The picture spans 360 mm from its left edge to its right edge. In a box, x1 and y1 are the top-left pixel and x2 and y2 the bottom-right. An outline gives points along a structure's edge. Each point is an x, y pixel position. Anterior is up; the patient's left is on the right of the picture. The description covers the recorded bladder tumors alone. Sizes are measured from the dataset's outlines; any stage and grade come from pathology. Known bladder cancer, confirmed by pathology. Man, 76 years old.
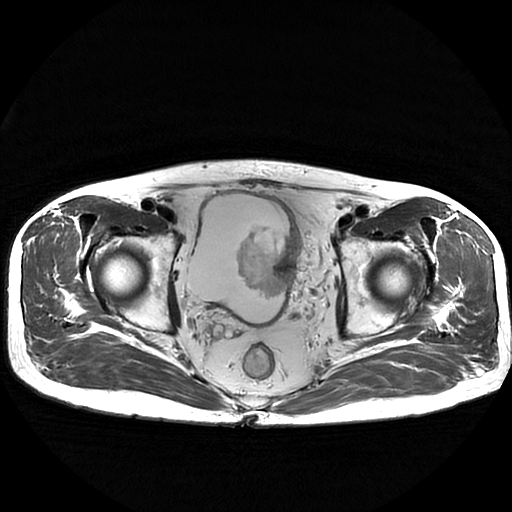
MRI of the pelvis, axial T2-weighted image, full field of view.
A mass is seen; it measures 58 x 42 mm on this slice.
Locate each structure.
The mass occupies outline 290,219 303,244 293,275 287,287 274,295 262,295 258,288 249,287 240,275 236,260 240,247 252,228 266,225 275,233 276,247 280,252 291,231.
Pathology: muscle-invasive bladder cancer, pT2, high grade.